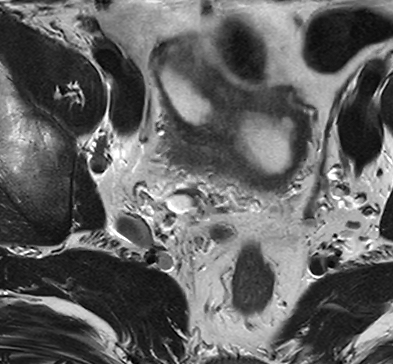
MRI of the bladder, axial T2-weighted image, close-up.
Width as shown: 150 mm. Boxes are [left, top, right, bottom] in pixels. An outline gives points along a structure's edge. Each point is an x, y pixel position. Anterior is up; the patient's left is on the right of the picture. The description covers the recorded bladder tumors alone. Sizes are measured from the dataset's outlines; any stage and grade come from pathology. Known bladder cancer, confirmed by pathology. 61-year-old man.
Findings: There is a bladder mass on the patient's right, 3.7 x 1.9 cm on this image. It is larger on other slices.
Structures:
- Bladder mass: outline 163,106 175,110 186,124 223,140 231,153 239,158 239,163 185,168 169,161 164,156